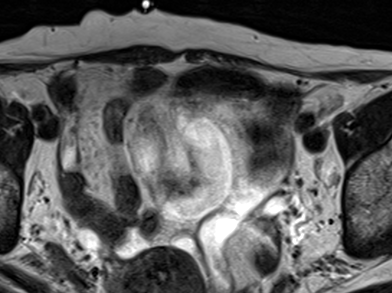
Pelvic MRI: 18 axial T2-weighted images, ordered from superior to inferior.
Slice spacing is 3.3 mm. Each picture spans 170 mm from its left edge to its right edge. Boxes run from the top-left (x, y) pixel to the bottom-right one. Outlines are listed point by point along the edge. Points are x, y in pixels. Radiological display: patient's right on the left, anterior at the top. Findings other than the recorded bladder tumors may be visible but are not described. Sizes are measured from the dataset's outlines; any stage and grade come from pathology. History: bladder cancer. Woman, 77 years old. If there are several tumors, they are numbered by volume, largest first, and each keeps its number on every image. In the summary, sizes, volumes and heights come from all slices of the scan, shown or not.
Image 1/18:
The slice passes just above the recorded tumor.
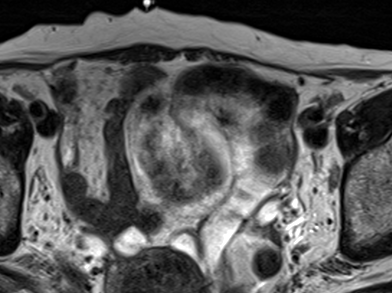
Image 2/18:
A bladder tumor is seen; it measures 28 x 21 mm on this slice. Its largest section is on another slice. Position: bladder tumor box (148, 161) to (211, 208).
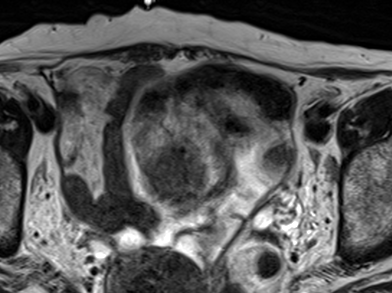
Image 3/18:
A bladder tumor measures 32 x 28 mm in this plane. Its largest section is on another slice. Position: bladder tumor box (135, 145) to (206, 209).
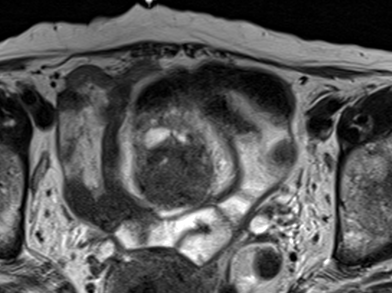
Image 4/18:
A bladder tumor measures 38 x 34 mm in this plane. Position: bladder tumor box (134, 130) to (215, 209).
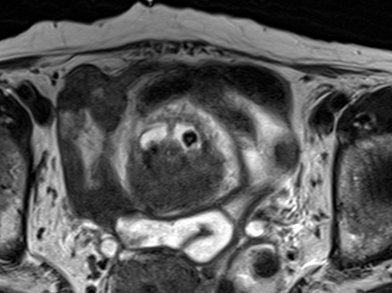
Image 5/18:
There is a bladder tumor, 49 x 44 mm on this image. Position: bladder tumor box (121, 125) to (229, 215).
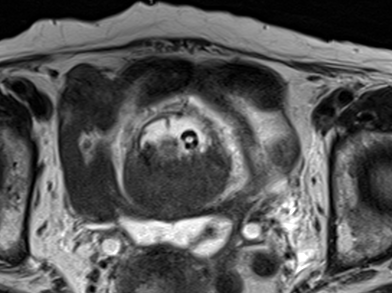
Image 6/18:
A bladder tumor measures 51 x 46 mm in this plane. Position: bladder tumor box (122, 120) to (232, 218).
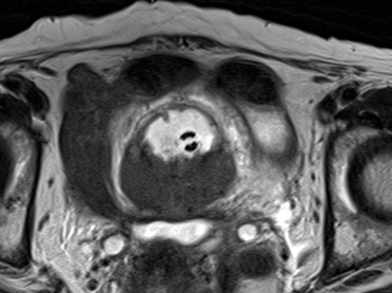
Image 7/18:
There is a bladder tumor, 53 x 42 mm on this image. Position: bladder tumor box (118, 125) to (237, 218).
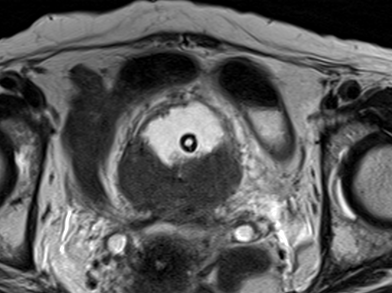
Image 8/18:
A bladder tumor measures 59 x 45 mm in this plane. Position: bladder tumor box (112, 128) to (242, 221).
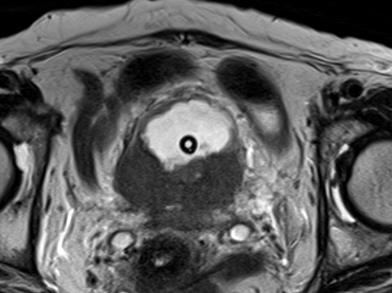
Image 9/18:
A bladder tumor is seen; it measures 61 x 55 mm on this slice. Position: bladder tumor box (114, 124) to (247, 231).
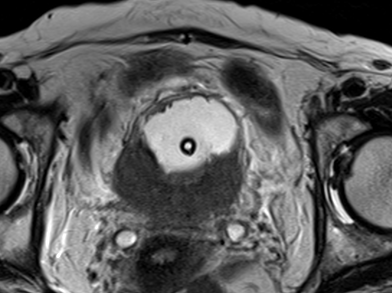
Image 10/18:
A bladder tumor is seen; it measures 60 x 53 mm on this slice. Position: bladder tumor box (111, 120) to (245, 232).
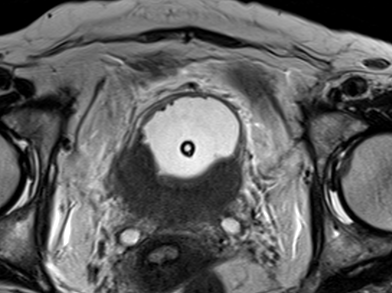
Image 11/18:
A bladder tumor is seen; it measures 63 x 51 mm on this slice. Position: bladder tumor box (102, 128) to (244, 232).
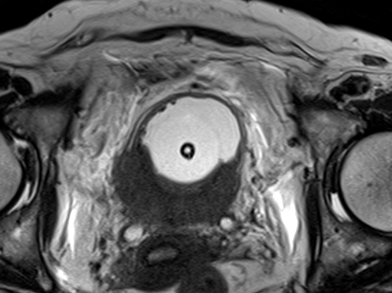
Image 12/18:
A bladder tumor measures 60 x 45 mm in this plane. Position: bladder tumor box (109, 141) to (244, 229).
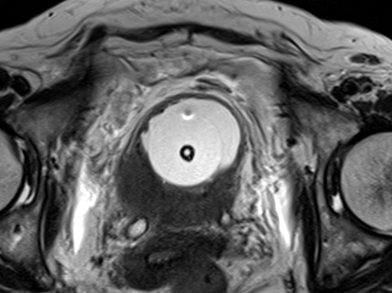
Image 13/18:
A bladder tumor is seen; it measures 58 x 46 mm on this slice. Position: bladder tumor box (112, 138) to (241, 229).
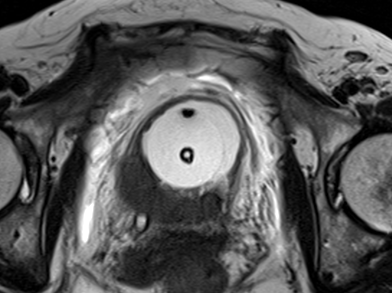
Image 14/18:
There is a bladder tumor, 56 x 32 mm on this image. Position: bladder tumor box (109, 140) to (228, 228).
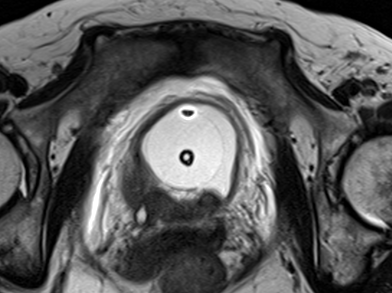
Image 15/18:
A bladder tumor is seen; it measures 48 x 26 mm on this slice. Its largest section is on another slice. Position: bladder tumor box (121, 148) to (225, 224).
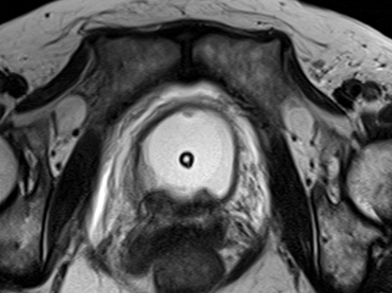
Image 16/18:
A bladder tumor is seen; it measures 34 x 17 mm on this slice. This slice lies below its largest section. Position: bladder tumor box (145, 183) to (221, 218).
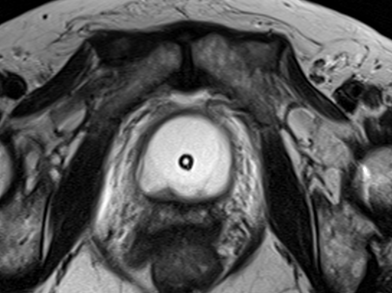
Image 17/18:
A bladder tumor measures 25 x 8 mm in this plane. It is larger on other slices. Position: bladder tumor box (148, 184) to (205, 202).
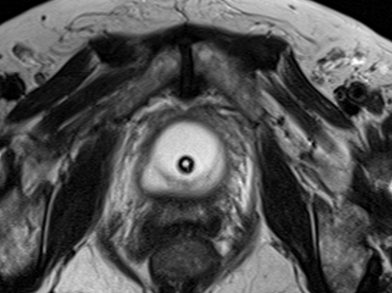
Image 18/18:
The slice passes just below the recorded tumor.
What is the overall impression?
There is one recorded bladder tumor. The tumor: 61 x 55 x 53 mm, about 59 mL; largest cross-section at or near image 9. Pathology recorded a high-grade, muscle-invasive tumor (pT4).